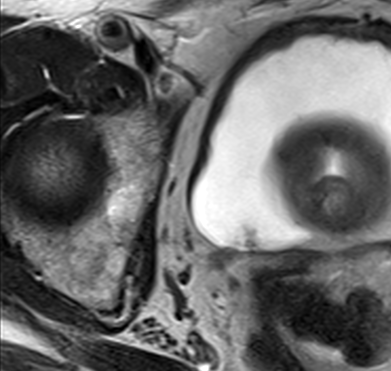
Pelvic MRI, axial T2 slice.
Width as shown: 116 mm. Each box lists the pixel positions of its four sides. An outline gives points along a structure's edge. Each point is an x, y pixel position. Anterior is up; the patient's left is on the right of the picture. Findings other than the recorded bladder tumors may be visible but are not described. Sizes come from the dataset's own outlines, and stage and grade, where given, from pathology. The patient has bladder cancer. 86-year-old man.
A tumor on the patient's right measures 9 x 7 mm in this plane. It is larger on other slices.
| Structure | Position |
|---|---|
| tumor | box left=241, top=222, right=263, bottom=248 |